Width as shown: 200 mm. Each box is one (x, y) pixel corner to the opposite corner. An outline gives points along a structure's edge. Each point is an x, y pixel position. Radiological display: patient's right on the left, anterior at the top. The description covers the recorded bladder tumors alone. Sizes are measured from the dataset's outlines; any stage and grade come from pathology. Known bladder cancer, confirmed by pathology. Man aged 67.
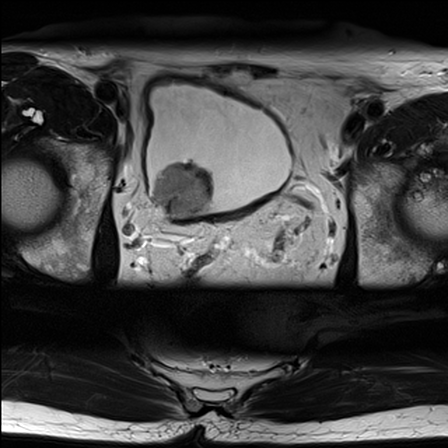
MRI of the bladder, axial T2 slice.
There is a bladder mass on the patient's right, 2.9 x 2.7 cm on this image.
The bladder mass occupies box (151, 160) to (215, 217).
Pathology: non-muscle-invasive bladder cancer, pTa, low grade.